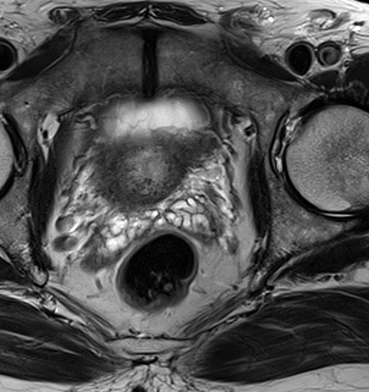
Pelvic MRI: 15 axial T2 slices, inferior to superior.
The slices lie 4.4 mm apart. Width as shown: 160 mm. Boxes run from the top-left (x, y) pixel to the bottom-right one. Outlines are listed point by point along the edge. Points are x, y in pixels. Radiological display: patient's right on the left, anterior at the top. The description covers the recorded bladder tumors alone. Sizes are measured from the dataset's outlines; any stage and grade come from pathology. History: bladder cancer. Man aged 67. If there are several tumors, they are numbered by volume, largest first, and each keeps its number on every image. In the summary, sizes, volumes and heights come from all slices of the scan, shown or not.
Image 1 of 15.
This image lies below the recorded tumor.
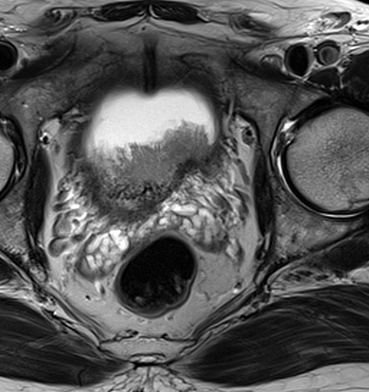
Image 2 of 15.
There is a bladder tumor, 5.3 x 3.0 cm on this image. This slice lies below its largest section. Position: bladder tumor box (94, 117) to (212, 194).
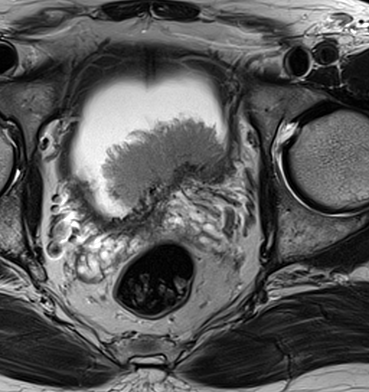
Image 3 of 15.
A bladder tumor measures 5.7 x 3.4 cm in this plane. Its largest section is on another slice. Position: bladder tumor box (99, 112) to (225, 208).
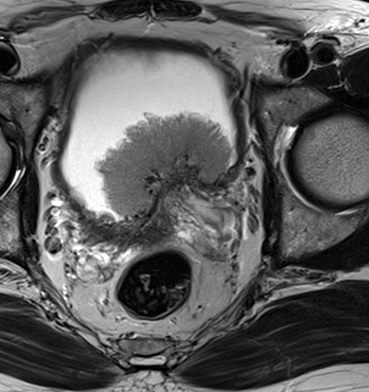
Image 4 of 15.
A bladder tumor is seen; it measures 6.2 x 4.2 cm on this slice. Position: bladder tumor box (92, 110) to (230, 215).
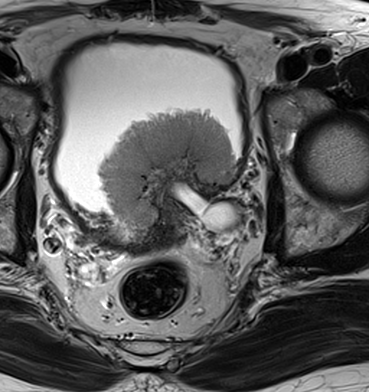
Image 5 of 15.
A bladder tumor is seen; it measures 7.2 x 5.5 cm on this slice. Position: bladder tumor box (97, 107) to (235, 247).
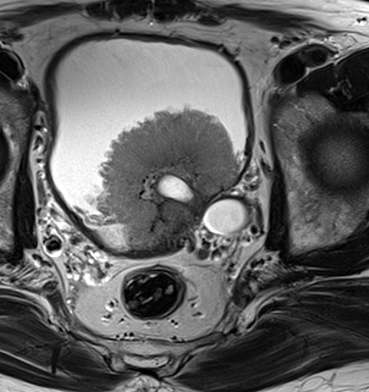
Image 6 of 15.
A bladder tumor is seen; it measures 7.1 x 5.8 cm on this slice. Position: bladder tumor box (82, 102) to (240, 248).
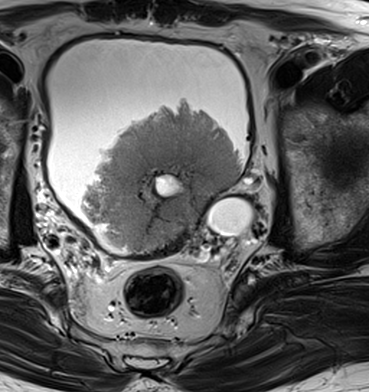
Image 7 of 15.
There is a bladder tumor, 7.3 x 6.1 cm on this image. Position: bladder tumor box (82, 97) to (241, 256).
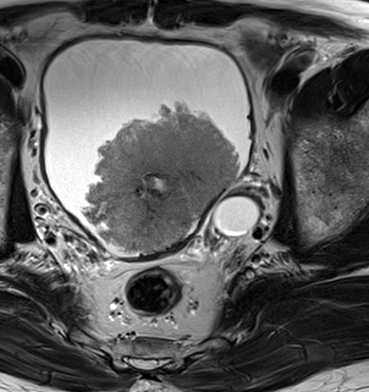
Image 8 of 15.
There is a bladder tumor, 7.4 x 5.5 cm on this image. Position: bladder tumor box (79, 101) to (238, 256).
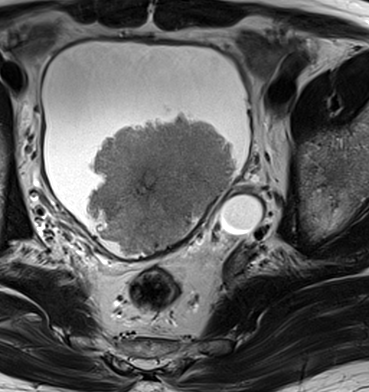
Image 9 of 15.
There is a bladder tumor, 7.1 x 5.7 cm on this image. Position: bladder tumor box (85, 112) to (237, 256).
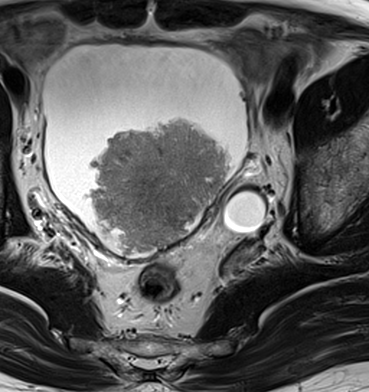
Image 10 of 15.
There is a bladder tumor, 6.7 x 5.5 cm on this image. Position: bladder tumor box (82, 115) to (231, 256).
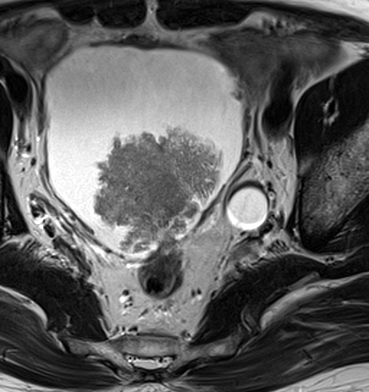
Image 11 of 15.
A bladder tumor measures 6.4 x 5.2 cm in this plane. Position: bladder tumor box (88, 123) to (221, 254).
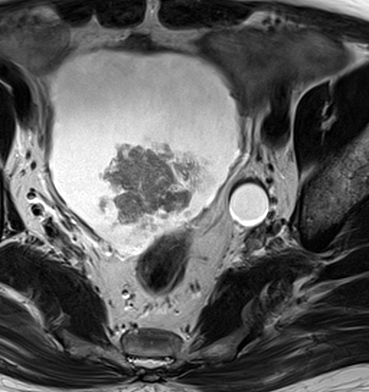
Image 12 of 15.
A bladder tumor measures 5.4 x 4.5 cm in this plane. This slice lies above its largest section. Position: bladder tumor box (95, 140) to (212, 247).
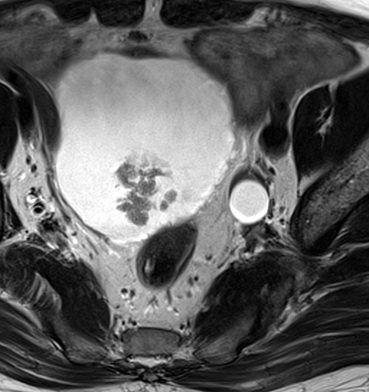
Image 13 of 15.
There are two recorded tumor areas on this image, sized in this plane. Tumor (larger area) at box (112, 151) to (171, 228): 3.4 x 2.7 cm, largest section on another slice. Tumor (smaller area) at box (159, 189) to (176, 211): 1.1 x 0.6 cm.
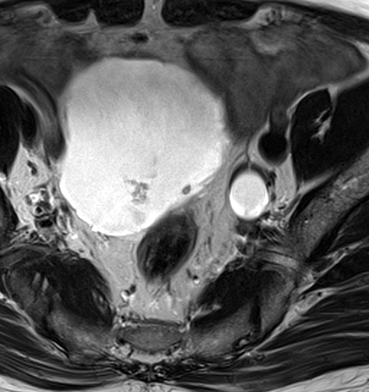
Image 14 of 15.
There is a bladder tumor, 1.4 x 1.1 cm on this image. It is larger on other slices. Position: bladder tumor box (123, 179) to (147, 205).
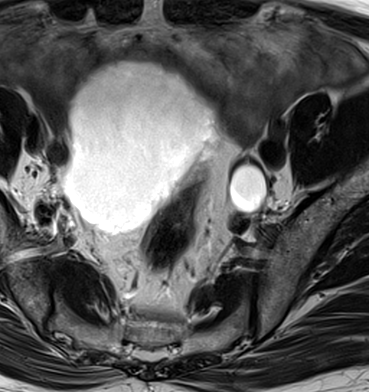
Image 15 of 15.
The slice passes just above the recorded tumor.
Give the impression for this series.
A single bladder tumor is recorded. The tumor: 7.4 x 5.5 x 5.7 cm, about 109 mL; largest cross-section at or near image 8. Pathology: muscle-invasive bladder cancer, pT4, low grade.